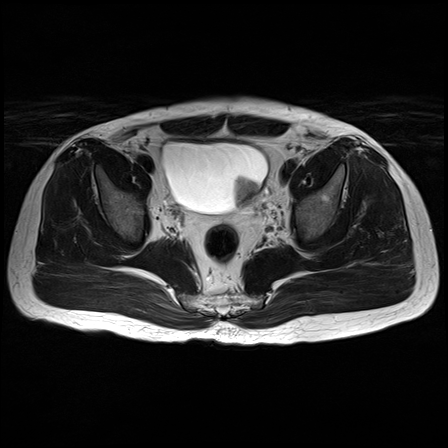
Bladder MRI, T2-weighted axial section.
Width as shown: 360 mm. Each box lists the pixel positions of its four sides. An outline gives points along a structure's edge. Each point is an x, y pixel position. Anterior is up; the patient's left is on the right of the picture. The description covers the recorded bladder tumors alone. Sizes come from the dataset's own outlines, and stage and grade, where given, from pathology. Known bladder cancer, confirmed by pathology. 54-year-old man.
There is a bladder tumor to the patient's left of the midline, 2.7 x 2.3 cm on this image.
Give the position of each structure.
The bladder tumor lies at outline (235, 176) (247, 177) (257, 182) (259, 186) (258, 193) (244, 201) (239, 208) (234, 205) (231, 199).
Pathology: muscle-invasive bladder cancer, pT2, high grade.